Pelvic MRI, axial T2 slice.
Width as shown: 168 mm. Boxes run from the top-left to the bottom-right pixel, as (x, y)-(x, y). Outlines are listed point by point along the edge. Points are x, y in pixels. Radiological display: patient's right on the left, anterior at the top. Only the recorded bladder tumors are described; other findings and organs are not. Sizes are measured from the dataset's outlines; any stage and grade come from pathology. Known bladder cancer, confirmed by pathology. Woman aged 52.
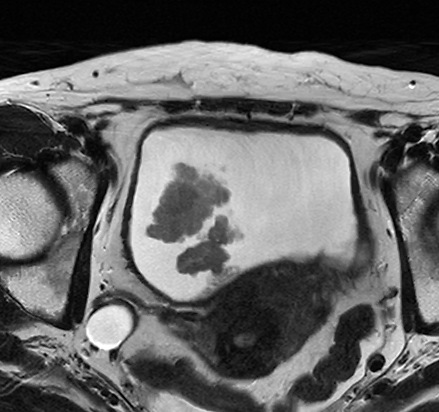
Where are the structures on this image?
The tumor lies at box (145, 160)-(246, 286).
A tumor is seen on the patient's right; it measures 51 x 36 mm on this slice. It is larger on other slices.